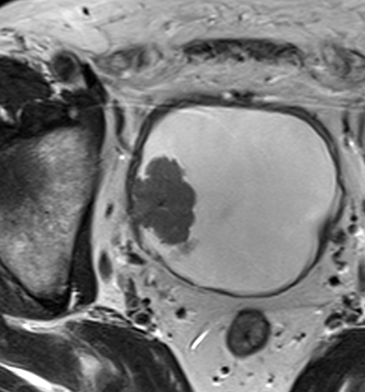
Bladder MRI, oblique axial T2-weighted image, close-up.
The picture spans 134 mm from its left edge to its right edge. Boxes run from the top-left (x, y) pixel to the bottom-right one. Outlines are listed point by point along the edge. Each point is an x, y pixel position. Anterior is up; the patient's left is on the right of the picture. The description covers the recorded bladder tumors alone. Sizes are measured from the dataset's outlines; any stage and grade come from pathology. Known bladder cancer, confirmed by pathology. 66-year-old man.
A mass on the patient's right measures 34 x 26 mm in this plane.
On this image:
- Mass: box (129, 155) to (195, 244)
On pathology this was non-muscle-invasive (Ta, non-invasive papillary carcinoma) and low grade.